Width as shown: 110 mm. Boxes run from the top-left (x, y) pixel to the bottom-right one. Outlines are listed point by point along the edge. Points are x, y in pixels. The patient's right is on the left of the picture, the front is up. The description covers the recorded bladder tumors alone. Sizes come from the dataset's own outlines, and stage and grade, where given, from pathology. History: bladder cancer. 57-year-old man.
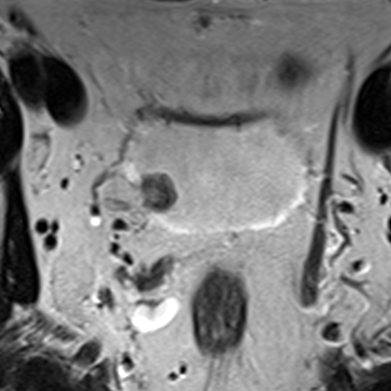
MRI of the pelvis, axial T2 slice.
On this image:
- Bladder mass: box (138, 174) to (177, 211)
There is a bladder mass to the patient's right of the midline, 13 x 11 mm on this image.
Pathology result: pTa, non-invasive papillary carcinoma; low grade.